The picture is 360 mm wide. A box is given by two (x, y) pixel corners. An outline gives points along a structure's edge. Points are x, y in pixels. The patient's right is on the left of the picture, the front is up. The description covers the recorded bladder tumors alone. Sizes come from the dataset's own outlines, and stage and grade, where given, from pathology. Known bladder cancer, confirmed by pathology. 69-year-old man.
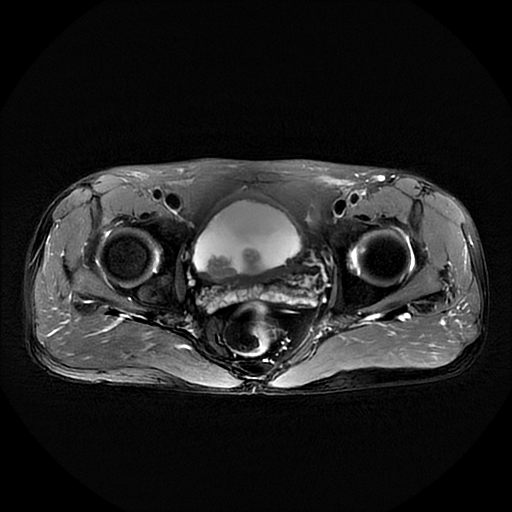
MRI of the bladder, axial T2-weighted image, full field of view.
Findings: A bladder mass is seen on the patient's right; it measures 23 x 21 mm on this slice.
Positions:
- Bladder mass: box (207, 254)-(237, 278)
On pathology this was non-muscle-invasive (T1, invading subepithelial connective tissue) and high grade.